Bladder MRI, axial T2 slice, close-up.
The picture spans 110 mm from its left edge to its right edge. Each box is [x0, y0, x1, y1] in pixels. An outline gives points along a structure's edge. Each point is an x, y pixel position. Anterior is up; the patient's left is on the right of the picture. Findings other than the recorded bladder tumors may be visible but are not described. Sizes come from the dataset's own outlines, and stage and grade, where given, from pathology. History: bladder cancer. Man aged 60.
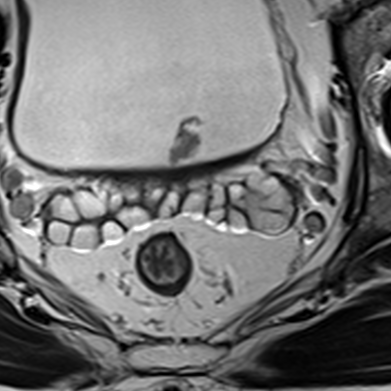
The mass occupies box [169, 116, 199, 168].
A mass is seen; it measures 1.7 x 0.8 cm on this slice.
Pathology: non-muscle-invasive bladder cancer, pTa, low grade.